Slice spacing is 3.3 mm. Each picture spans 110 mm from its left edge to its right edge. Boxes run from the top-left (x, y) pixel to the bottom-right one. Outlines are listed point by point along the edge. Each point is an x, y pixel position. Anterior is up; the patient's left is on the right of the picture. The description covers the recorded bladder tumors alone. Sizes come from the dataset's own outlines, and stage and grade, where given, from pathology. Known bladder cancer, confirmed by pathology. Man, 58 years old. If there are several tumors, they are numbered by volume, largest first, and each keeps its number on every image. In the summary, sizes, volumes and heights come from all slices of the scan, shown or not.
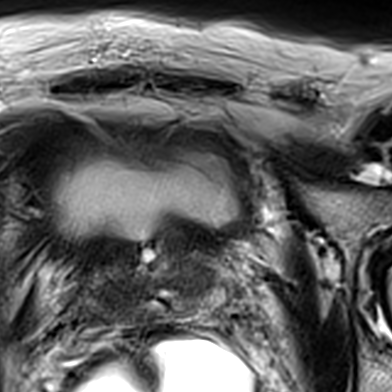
MRI of the bladder: 6 axial T2 slices, caudal to cranial.
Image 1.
This image lies below the recorded tumor.
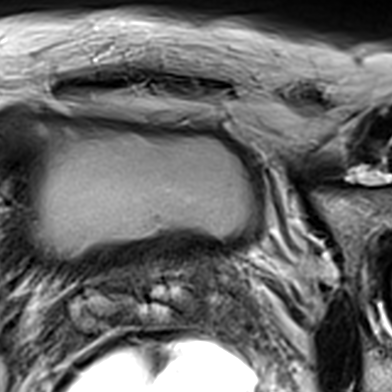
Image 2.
A bladder mass measures 4 x 3 mm in this plane. This slice lies below its largest section. Position: bladder mass box (152, 211) to (161, 222).
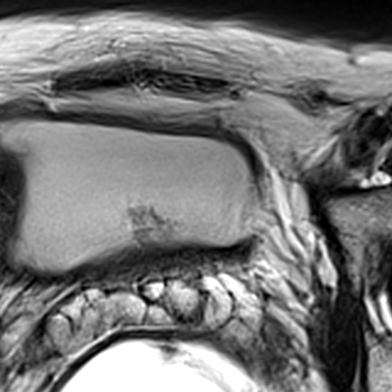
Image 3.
A bladder mass measures 17 x 13 mm in this plane. Position: bladder mass box (127, 203) to (180, 246).
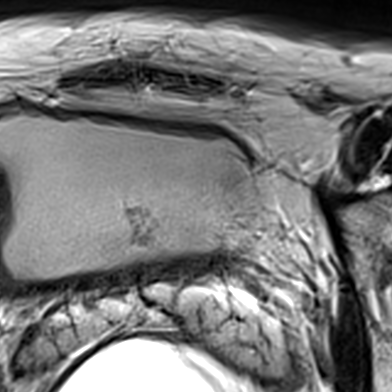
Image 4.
A bladder mass measures 16 x 11 mm in this plane. Position: bladder mass box (125, 201) to (161, 246).
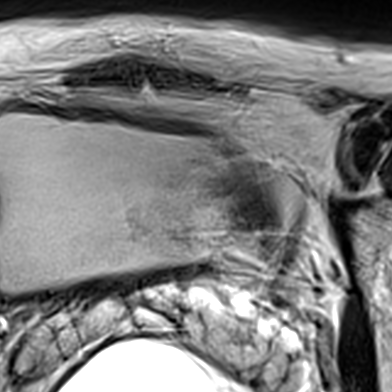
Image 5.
A bladder mass is seen; it measures 10 x 8 mm on this slice. This slice lies above its largest section. Position: bladder mass box (125, 211) to (151, 242).
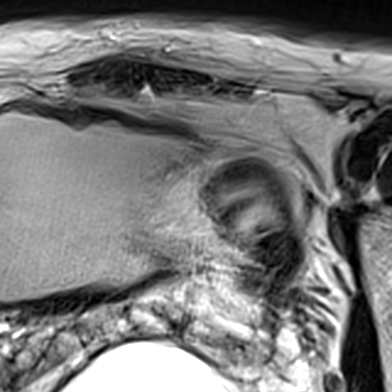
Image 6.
The slice passes just above the recorded tumor.
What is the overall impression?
There is one recorded bladder tumor. The tumor: 17 x 13 x 13 mm; largest cross-section at or near image 3. On pathology this was non-muscle-invasive (Ta, non-invasive papillary carcinoma) and low grade.